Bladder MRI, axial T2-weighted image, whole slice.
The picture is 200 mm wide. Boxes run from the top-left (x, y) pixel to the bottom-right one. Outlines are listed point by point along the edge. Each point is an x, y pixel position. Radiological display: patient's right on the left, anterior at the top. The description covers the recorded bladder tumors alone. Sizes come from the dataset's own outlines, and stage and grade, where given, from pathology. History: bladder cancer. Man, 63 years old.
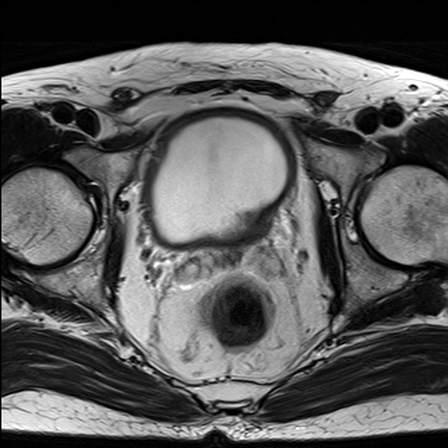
A bladder mass measures 2.5 x 1.6 cm in this plane. Its largest section is on another slice.
Bladder mass: box (218, 200) to (266, 238).